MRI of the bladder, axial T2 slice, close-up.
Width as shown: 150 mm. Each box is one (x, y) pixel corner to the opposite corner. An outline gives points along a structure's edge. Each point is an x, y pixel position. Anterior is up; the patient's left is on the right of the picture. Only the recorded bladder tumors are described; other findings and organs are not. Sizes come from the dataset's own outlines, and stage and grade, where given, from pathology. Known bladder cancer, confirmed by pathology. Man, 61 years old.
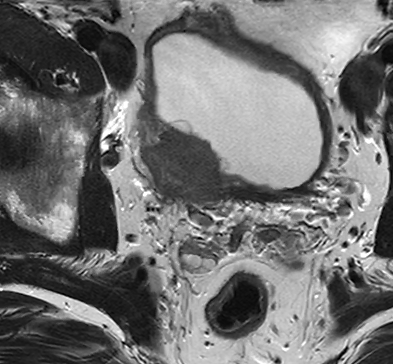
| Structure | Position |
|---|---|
| bladder tumor | box (140, 114) to (253, 200) |
There is a bladder tumor on the patient's right, 50 x 27 mm on this image.
On pathology this was muscle-invasive (T3, invading perivesical tissue) and high grade.